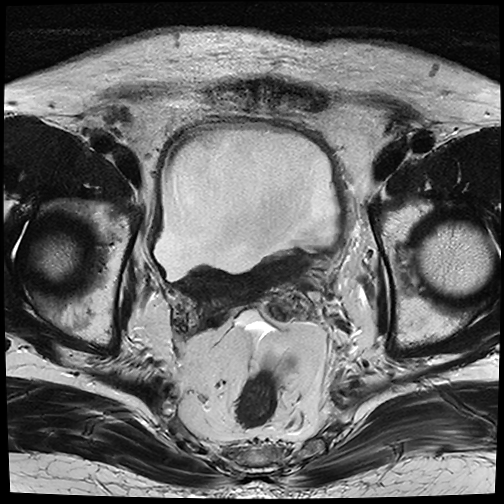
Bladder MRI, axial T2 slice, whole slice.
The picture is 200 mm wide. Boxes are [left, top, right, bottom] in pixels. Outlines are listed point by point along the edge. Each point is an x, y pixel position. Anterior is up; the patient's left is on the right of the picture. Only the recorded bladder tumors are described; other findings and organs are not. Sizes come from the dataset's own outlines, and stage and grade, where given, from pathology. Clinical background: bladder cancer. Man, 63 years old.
A bladder mass is seen; it measures 6.2 x 1.8 cm on this slice. It is larger on other slices.
Bladder mass: outline 293,248 319,248 322,250 321,261 289,281 257,294 236,299 206,299 186,295 170,284 171,279 182,276 194,264 201,263 231,275 249,270 257,261 274,251.